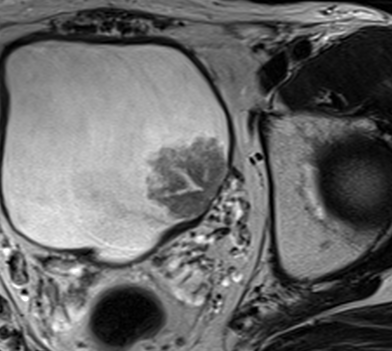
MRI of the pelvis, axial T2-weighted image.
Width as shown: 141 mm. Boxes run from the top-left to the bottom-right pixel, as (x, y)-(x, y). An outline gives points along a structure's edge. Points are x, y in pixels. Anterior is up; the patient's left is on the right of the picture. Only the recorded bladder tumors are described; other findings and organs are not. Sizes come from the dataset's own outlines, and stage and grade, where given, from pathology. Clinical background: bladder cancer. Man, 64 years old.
A bladder mass is seen to the patient's left of the midline; it measures 34 x 30 mm on this slice.
The bladder mass is seen at outline (195, 132) (221, 143) (225, 172) (207, 209) (188, 218) (167, 218) (146, 197) (143, 183) (146, 171) (141, 159) (150, 148).
On pathology this was non-muscle-invasive (Ta, non-invasive papillary carcinoma) and low grade.